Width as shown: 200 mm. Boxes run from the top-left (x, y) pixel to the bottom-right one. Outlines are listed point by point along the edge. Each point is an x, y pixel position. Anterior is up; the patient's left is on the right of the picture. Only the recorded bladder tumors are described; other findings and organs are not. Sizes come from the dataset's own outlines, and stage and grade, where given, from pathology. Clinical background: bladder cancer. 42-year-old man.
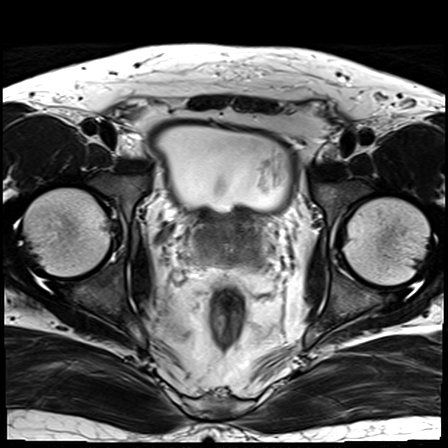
MRI of the pelvis, axial T2-weighted image, full field of view.
There is a mass to the patient's left of the midline, 24 x 18 mm on this image.
[{"name": "mass", "at": "box (256, 146) to (292, 195)"}]
On pathology this was non-muscle-invasive (Ta, non-invasive papillary carcinoma) and low grade.